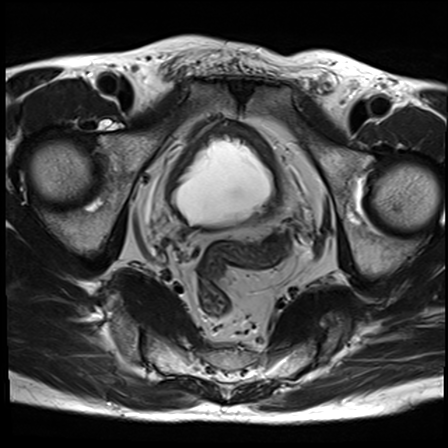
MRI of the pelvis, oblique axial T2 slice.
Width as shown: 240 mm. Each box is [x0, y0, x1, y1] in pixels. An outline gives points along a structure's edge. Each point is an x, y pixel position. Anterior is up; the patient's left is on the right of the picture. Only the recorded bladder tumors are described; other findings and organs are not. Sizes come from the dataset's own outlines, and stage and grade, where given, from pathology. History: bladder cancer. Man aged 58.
There is a tumor to the patient's left of the midline, 16 x 7 mm on this image.
Positions:
- Tumor: outline 277,192 280,198 279,203 275,207 265,214 256,210 259,206 272,199 272,193
On pathology this was muscle-invasive (T3, invading perivesical tissue) and high grade.